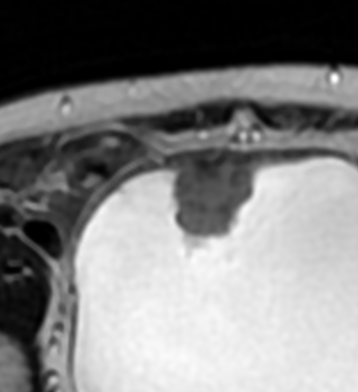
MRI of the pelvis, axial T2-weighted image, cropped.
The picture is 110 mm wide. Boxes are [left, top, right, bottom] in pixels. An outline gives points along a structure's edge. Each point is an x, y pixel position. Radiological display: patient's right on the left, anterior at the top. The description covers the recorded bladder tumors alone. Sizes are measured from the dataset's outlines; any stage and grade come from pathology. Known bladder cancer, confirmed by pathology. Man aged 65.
[{"name": "tumor", "at": "outline 224,153 249,158 247,172 254,176 249,199 233,206 233,226 197,238 183,254 185,231 178,224 178,201 174,197 174,178 181,160 194,156 215,167"}]
A tumor is seen; it measures 37 x 26 mm on this slice.
Pathology: muscle-invasive bladder cancer, pT2, low grade.